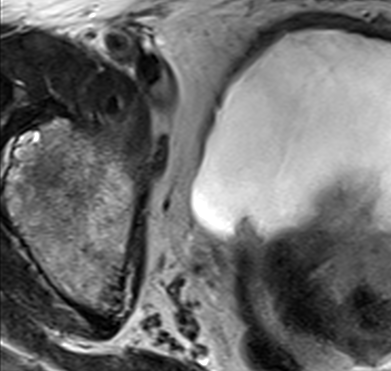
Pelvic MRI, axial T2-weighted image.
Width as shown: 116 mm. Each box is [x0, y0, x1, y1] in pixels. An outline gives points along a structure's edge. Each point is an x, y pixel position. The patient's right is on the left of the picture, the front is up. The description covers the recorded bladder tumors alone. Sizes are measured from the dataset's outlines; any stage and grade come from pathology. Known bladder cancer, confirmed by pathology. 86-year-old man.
The bladder tumor is seen at box [234, 215, 261, 244].
There is a bladder tumor on the patient's right, 1.1 x 0.7 cm on this image.
Pathology result: pT1, invading subepithelial connective tissue; high grade.